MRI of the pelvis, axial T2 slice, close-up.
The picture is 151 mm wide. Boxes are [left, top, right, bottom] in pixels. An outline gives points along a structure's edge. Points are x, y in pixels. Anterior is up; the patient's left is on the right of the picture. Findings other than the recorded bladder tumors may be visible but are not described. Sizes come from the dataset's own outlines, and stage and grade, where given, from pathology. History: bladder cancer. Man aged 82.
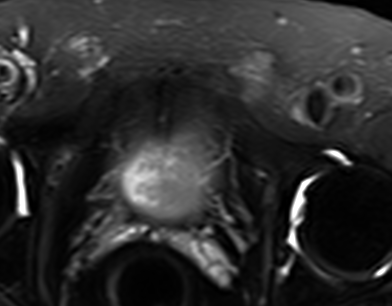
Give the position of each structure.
Bladder tumor: box [133, 131, 220, 215].
There is a bladder tumor, 40 x 30 mm on this image.
Recorded pathology: muscle-invasive, T2.